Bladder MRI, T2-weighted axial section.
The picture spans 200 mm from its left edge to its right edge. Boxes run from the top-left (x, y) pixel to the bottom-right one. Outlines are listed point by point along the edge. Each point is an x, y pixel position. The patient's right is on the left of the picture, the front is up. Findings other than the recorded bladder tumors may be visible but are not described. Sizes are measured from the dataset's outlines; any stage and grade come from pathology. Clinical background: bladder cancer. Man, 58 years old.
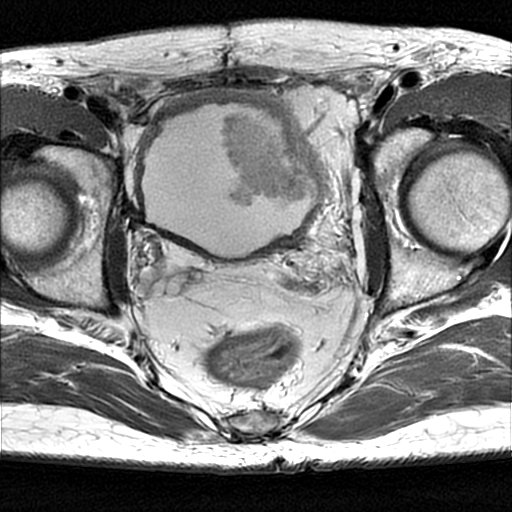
There is a bladder tumor, 4.7 x 3.3 cm on this image.
Bladder tumor: box (224, 113) to (315, 206).
On pathology this was muscle-invasive (T2, invading muscle) and high grade.